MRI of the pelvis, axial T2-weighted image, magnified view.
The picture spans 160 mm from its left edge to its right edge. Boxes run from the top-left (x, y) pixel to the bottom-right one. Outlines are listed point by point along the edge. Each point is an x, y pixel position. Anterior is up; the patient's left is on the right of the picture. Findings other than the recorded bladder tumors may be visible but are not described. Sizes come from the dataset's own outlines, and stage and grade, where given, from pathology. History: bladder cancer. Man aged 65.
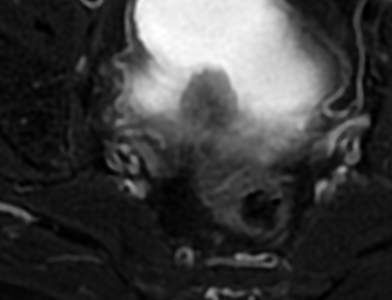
Findings: A bladder tumor measures 6.2 x 3.6 cm in this plane.
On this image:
- Bladder tumor: box (153, 67) to (304, 158)
Pathology: muscle-invasive bladder cancer, pT2, high grade.